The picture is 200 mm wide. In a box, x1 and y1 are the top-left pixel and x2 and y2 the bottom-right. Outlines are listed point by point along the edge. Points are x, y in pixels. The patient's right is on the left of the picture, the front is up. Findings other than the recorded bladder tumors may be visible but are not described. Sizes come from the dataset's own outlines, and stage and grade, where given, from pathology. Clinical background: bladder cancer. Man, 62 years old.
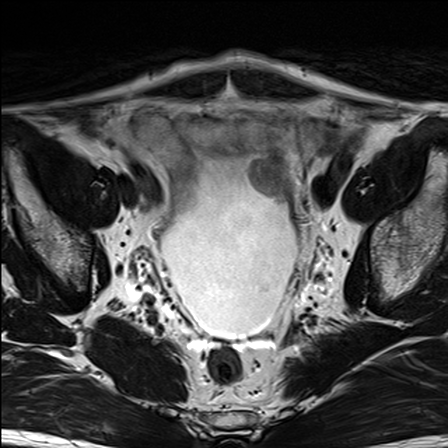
MRI of the bladder, axial T2-weighted image.
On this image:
- Bladder mass: outline 258,156 268,156 279,164 283,172 282,191 286,198 283,200 270,202 247,182 245,164
A bladder mass is seen; it measures 24 x 17 mm on this slice.
Pathology result: pT2, invading muscle; high grade.